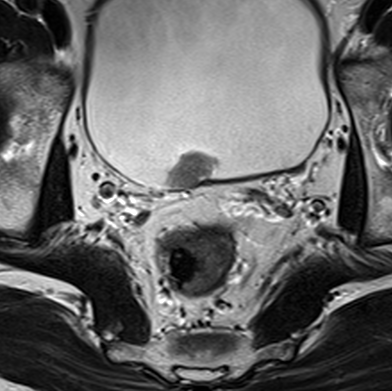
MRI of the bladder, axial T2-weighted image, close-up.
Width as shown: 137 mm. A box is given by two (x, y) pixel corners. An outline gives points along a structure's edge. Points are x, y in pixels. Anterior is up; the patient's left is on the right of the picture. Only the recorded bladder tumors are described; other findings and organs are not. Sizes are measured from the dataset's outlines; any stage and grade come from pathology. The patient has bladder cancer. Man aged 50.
A mass is seen; it measures 2.0 x 1.3 cm on this slice.
The mass lies at outline (193, 149) (200, 149) (216, 158) (209, 175) (186, 188) (168, 186) (165, 181) (166, 170) (179, 161) (181, 152) (184, 154).
Pathology recorded a high-grade, non-muscle-invasive tumor (pTa).